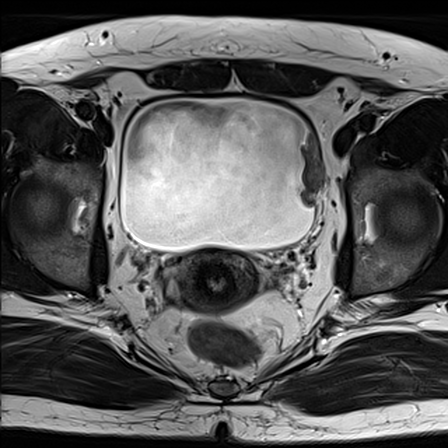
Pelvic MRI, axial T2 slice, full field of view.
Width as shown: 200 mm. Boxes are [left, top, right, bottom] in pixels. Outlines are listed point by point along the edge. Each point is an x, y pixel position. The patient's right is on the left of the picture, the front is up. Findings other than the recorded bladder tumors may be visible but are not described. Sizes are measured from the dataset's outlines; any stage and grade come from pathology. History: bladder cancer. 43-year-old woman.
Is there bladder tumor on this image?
A bladder mass on the patient's left measures 35 x 11 mm in this plane.
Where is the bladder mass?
Outline 310,130 314,136 321,168 321,178 317,188 317,198 312,200 317,205 315,207 304,206 300,199 301,189 305,186 301,182 305,160 301,154 300,147 305,139 305,135.
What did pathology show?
Pathology result: pT2, invading muscle; high grade.